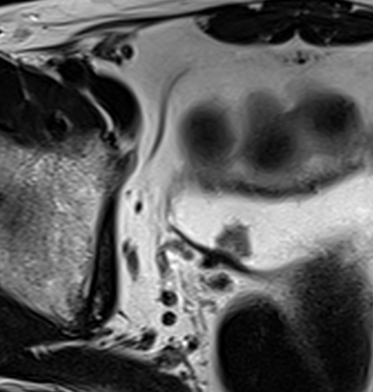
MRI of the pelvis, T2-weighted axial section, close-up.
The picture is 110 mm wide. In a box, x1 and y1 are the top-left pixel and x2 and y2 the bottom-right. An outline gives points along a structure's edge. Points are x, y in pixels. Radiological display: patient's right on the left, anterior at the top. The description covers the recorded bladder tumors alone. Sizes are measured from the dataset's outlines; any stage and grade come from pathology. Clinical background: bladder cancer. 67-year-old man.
A mass on the patient's right measures 1.3 x 1.1 cm in this plane.
Mass: outline 232,219 246,228 246,239 250,241 252,250 248,257 235,257 223,248 215,248 215,235.
Recorded pathology: non-muscle-invasive, Ta.